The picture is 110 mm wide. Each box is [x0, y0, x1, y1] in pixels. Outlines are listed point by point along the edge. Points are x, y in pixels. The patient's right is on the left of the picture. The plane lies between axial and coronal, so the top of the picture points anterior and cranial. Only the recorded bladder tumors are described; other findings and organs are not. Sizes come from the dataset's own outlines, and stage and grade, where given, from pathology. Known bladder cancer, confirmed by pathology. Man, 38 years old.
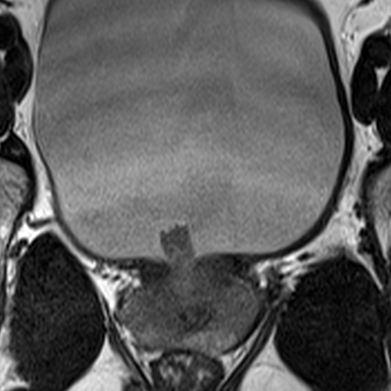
MRI of the pelvis, oblique T2-weighted image.
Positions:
- Bladder mass: box [158, 223, 197, 262]
A bladder mass is seen; it measures 1.2 x 1.1 cm on this slice.
Pathology recorded a low-grade, non-muscle-invasive tumor (pTa).